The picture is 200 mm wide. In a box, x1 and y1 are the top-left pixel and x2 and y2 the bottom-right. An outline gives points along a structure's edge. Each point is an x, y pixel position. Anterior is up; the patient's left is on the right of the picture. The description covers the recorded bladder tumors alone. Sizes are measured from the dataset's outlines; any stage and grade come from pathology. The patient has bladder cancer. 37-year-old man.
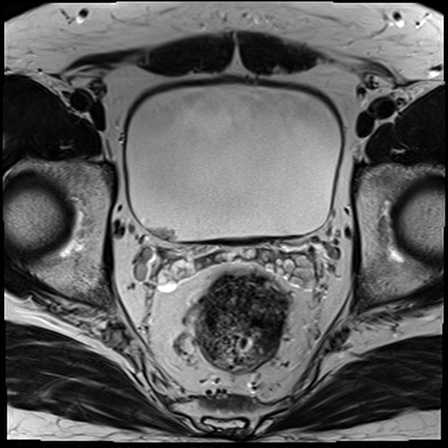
Pelvic MRI, axial T2 slice.
There is a bladder tumor to the patient's right of the midline, 1.6 x 0.6 cm on this image.
The bladder tumor is seen at box x1=146 y1=227 x2=177 y2=241.
On pathology this was non-muscle-invasive (Ta, non-invasive papillary carcinoma) and low grade.